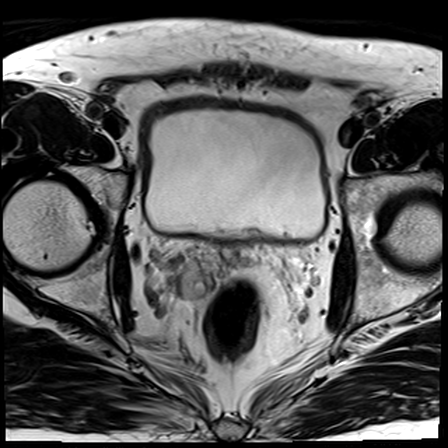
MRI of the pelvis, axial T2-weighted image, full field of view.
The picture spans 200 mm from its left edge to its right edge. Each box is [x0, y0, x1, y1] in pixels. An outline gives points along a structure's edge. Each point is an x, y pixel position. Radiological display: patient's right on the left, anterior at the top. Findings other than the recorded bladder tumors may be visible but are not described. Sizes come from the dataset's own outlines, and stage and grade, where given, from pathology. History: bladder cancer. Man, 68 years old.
The bladder tumor occupies box [238, 225, 259, 234].
There is a bladder tumor, 10 x 4 mm on this image. Its largest section is on another slice.